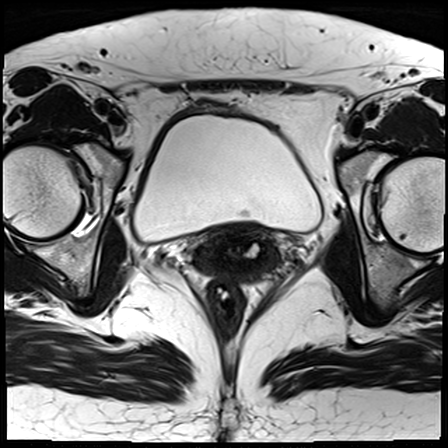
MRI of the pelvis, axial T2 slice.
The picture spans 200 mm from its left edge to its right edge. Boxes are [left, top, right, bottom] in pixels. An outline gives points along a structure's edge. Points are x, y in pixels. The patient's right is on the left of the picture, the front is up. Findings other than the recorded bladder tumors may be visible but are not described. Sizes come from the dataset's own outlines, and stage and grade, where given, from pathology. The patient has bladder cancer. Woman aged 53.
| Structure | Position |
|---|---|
| tumor | box [235, 207, 250, 216] |
There is a tumor, 7 x 5 mm on this image.
Pathology recorded a low-grade, non-muscle-invasive tumor (pTa).